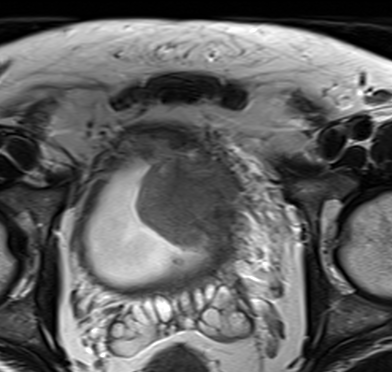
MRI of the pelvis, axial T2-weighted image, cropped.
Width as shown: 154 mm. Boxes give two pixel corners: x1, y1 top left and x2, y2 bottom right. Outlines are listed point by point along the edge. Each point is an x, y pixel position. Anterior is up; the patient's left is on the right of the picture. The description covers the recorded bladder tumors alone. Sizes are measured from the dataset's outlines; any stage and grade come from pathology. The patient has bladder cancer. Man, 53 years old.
Mass: box x1=133 y1=157 x2=232 y2=248.
A mass is seen; it measures 40 x 30 mm on this slice.
Recorded pathology: muscle-invasive, T2.